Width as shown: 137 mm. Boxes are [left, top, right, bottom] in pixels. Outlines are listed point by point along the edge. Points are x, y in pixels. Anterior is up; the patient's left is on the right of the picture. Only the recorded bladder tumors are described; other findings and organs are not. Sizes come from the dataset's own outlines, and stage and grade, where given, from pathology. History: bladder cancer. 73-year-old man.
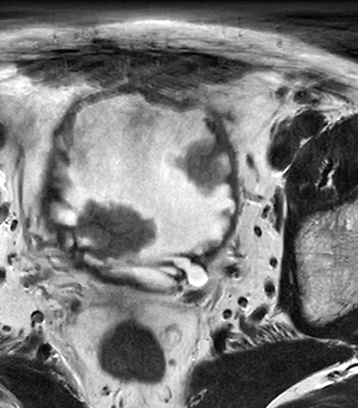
MRI of the bladder, axial T2 slice, close-up.
There are two recorded tumor areas on this image, sized in this plane. Area 1: 33 x 23 mm. Area 2: 25 x 24 mm on the patient's left.
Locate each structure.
Tumor area 1: box [74, 198, 158, 257].
Tumor area 2 occupies box [166, 135, 228, 197].
Pathology, the same for each: non-muscle-invasive, pTa, high grade.